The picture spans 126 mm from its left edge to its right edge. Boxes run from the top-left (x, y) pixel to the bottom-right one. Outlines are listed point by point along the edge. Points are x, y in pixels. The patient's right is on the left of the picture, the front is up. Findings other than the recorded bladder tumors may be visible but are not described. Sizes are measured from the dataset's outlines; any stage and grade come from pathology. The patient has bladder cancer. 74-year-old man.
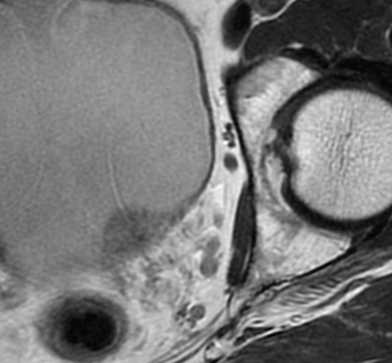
MRI of the bladder, T2-weighted axial section, cropped.
A bladder tumor is seen to the patient's left of the midline; it measures 2.7 x 1.6 cm on this slice.
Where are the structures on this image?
Bladder tumor: outline 123,207 143,208 170,215 144,251 116,255 112,260 103,263 102,231 104,222 111,214.
Pathology recorded a high-grade, muscle-invasive tumor (pT2).